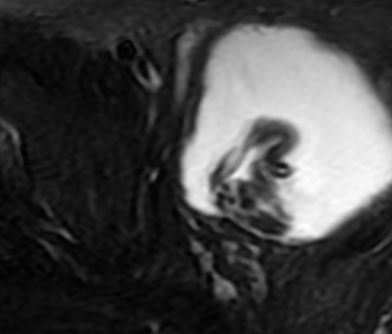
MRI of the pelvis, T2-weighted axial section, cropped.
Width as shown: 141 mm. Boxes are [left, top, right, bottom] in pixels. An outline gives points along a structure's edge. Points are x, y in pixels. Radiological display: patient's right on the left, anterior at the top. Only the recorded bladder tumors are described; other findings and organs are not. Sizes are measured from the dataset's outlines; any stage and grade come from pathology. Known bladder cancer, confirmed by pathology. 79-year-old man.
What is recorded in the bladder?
A tumor measures 4.4 x 3.5 cm in this plane.
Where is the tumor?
Box [205, 118, 297, 238].
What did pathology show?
Pathology: muscle-invasive bladder cancer, pT2, low grade.